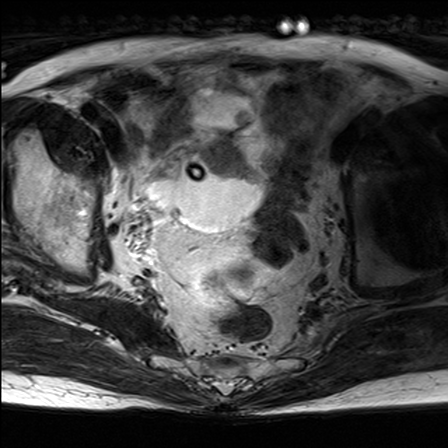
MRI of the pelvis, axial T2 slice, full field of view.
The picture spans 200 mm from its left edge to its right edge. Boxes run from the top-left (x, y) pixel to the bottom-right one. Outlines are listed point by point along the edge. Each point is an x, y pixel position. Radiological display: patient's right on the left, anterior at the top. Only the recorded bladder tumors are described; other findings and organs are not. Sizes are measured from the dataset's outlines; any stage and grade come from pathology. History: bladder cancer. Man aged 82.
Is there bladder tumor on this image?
There are two recorded tumor areas on this image, sized in this plane. Area 1: 35 x 20 mm. Area 2: 9 x 8 mm.
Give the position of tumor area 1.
Outline 210,128 233,130 230,135 237,150 248,165 263,179 263,182 254,184 245,181 241,177 224,178 212,172 209,165 200,157 202,146 216,136.
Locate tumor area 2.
Box (235, 111) to (252, 126).
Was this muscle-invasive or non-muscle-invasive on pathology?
Pathology recorded a high-grade, muscle-invasive tumor (pT2).